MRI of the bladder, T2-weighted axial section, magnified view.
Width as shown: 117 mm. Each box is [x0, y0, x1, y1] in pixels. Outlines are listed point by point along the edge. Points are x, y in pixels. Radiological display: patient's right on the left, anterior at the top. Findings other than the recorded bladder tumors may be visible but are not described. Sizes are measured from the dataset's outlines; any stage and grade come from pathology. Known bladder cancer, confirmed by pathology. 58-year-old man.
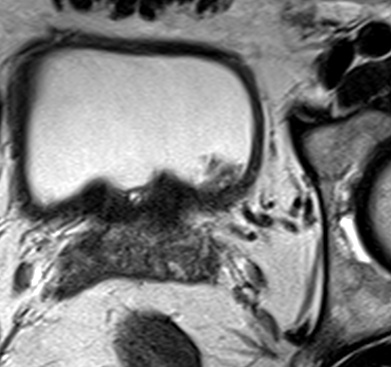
Findings: A mass to the patient's left of the midline measures 1.6 x 1.4 cm in this plane.
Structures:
- Mass: outline 211,151 222,155 220,159 224,165 241,163 241,172 228,190 201,188 193,184 205,182 205,167 199,163 199,155 207,157
Pathology result: pTa, non-invasive papillary carcinoma; low grade.